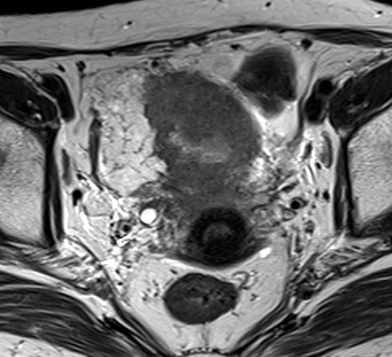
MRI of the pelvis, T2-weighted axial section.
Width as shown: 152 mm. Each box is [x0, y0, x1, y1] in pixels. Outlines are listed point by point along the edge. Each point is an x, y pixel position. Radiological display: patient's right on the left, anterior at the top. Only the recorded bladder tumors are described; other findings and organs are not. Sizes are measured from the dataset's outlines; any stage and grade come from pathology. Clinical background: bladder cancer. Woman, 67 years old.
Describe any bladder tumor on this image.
A tumor measures 64 x 57 mm in this plane.
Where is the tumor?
Box [127, 68, 259, 222].
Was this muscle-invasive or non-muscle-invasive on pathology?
Pathology recorded a high-grade, muscle-invasive tumor (pT4).